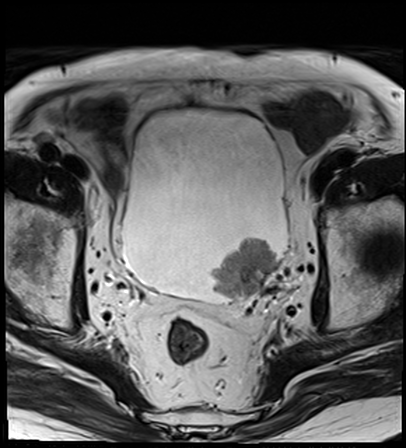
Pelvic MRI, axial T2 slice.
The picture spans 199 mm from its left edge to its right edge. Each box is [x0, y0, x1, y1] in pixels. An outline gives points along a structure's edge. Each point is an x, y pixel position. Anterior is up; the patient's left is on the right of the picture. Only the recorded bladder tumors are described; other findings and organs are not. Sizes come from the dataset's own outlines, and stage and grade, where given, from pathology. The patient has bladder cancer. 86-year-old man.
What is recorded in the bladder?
A mass is seen on the patient's left; it measures 3.8 x 2.6 cm on this slice.
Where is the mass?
Outline 247,237 263,238 276,251 273,269 245,298 231,298 213,291 212,266 219,263 228,249 237,249 240,241.
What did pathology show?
Pathology result: pT1, invading subepithelial connective tissue; high grade.